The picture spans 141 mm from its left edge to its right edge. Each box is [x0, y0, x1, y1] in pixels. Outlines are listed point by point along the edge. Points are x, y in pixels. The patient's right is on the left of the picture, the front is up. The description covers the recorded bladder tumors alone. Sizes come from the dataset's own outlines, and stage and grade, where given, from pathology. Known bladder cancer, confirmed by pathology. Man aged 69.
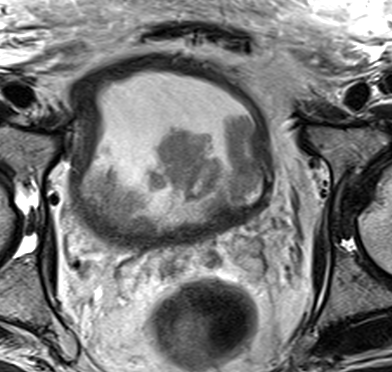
MRI of the bladder, axial T2-weighted image, close-up.
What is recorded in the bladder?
There are two recorded tumor areas on this image, sized in this plane. Area 1: 67 x 38 mm. Area 2: 5 x 4 mm on the patient's right.
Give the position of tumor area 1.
Box [81, 113, 261, 236].
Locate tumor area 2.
Box [101, 146, 112, 155].
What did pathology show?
On pathology this was non-muscle-invasive (Ta, non-invasive papillary carcinoma) and low grade.